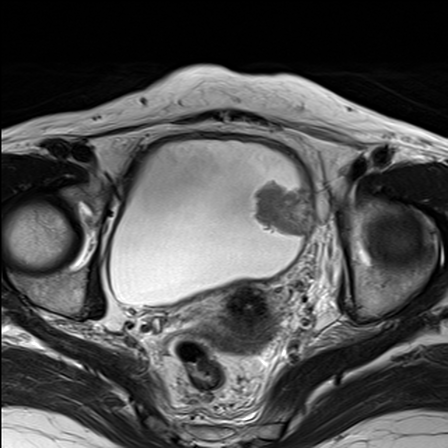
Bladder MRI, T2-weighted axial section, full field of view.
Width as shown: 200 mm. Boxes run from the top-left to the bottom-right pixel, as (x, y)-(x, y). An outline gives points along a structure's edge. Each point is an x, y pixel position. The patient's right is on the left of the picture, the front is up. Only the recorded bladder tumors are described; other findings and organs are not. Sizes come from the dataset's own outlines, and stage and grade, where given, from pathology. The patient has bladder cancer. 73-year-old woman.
A bladder tumor to the patient's left of the midline measures 3.1 x 2.6 cm in this plane.
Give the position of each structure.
Bladder tumor: outline (269, 178) (275, 178) (289, 189) (303, 189) (310, 206) (310, 217) (307, 230) (301, 235) (282, 234) (277, 230) (269, 233) (251, 219) (255, 200) (249, 192).
Pathology result: pTa, non-invasive papillary carcinoma; high grade.